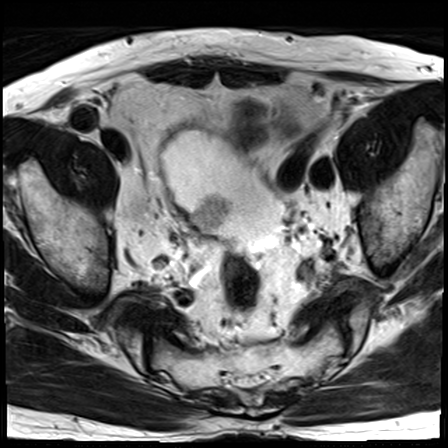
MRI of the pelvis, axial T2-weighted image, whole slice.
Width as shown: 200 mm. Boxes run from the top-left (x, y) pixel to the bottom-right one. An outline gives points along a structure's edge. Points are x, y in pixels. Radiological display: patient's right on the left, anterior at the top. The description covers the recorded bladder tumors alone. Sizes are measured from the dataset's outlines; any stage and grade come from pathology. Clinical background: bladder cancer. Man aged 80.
Findings: There is a tumor, 21 x 16 mm on this image.
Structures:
- Tumor: box (189, 193) to (231, 231)
Pathology result: pT2, invading muscle; high grade.